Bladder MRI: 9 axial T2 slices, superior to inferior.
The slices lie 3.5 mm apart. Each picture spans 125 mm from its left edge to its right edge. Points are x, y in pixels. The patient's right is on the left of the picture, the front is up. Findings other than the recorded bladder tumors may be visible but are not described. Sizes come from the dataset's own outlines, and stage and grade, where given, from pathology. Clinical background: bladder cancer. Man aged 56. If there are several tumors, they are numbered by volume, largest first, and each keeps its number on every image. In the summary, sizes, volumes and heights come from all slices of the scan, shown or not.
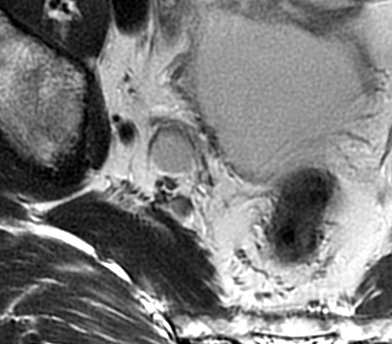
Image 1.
This image lies above the recorded tumor.
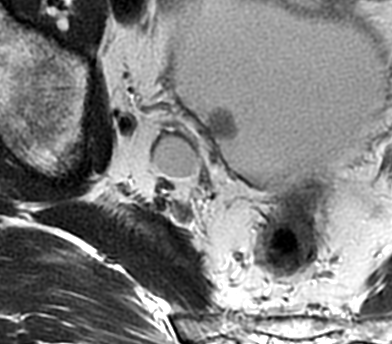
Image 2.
A bladder mass on the patient's right measures 12 x 10 mm in this plane. It is larger on other slices. Position: bladder mass (219, 121).
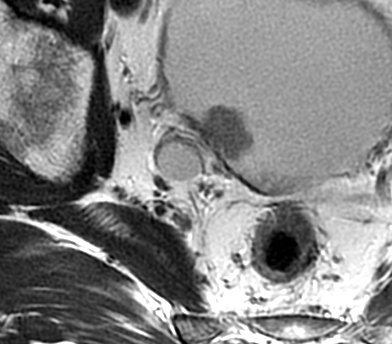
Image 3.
A bladder mass to the patient's right of the midline measures 18 x 15 mm in this plane. Position: bladder mass (222, 126).
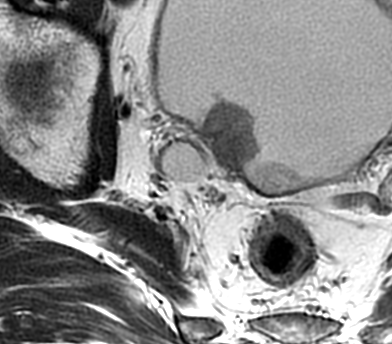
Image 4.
A bladder mass is seen on the patient's right; it measures 22 x 17 mm on this slice. Position: bladder mass (233, 130).
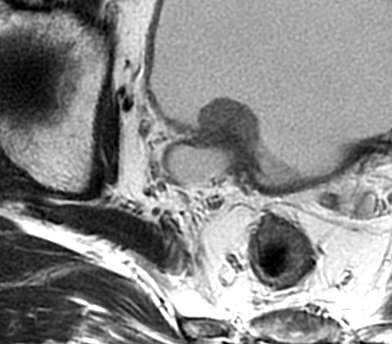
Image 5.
A bladder mass is seen to the patient's right of the midline; it measures 24 x 22 mm on this slice. Position: bladder mass (224, 119).
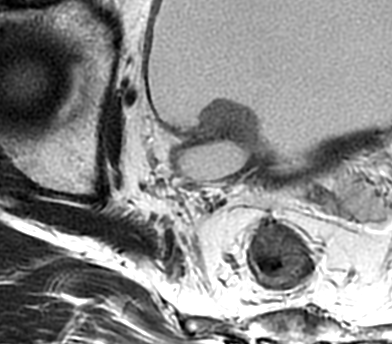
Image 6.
A bladder mass is seen to the patient's right of the midline; it measures 22 x 17 mm on this slice. Position: bladder mass (218, 116).
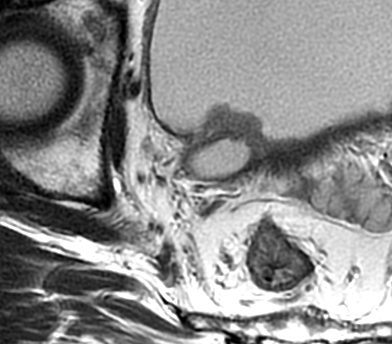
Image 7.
There is a bladder mass to the patient's right of the midline, 20 x 11 mm on this image. Position: bladder mass (220, 119).
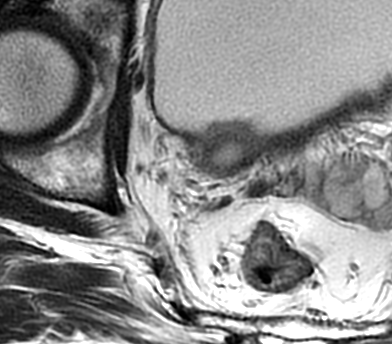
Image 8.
A bladder mass on the patient's right measures 15 x 7 mm in this plane. This slice lies below its largest section. Position: bladder mass (213, 130).
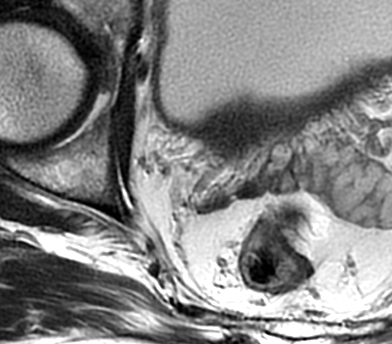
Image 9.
This image lies below the recorded tumor.
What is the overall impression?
There is one recorded bladder tumor. The tumor: 24 x 22 x 24 mm on the patient's right, about 4 mL; largest cross-section at or near image 5. On pathology this was muscle-invasive (T2, invading muscle) and high grade.